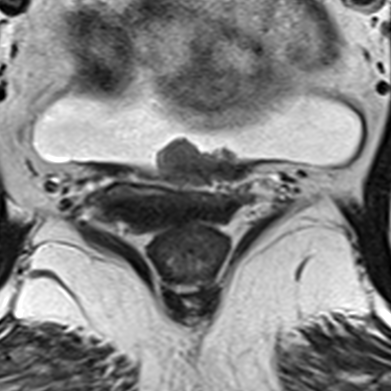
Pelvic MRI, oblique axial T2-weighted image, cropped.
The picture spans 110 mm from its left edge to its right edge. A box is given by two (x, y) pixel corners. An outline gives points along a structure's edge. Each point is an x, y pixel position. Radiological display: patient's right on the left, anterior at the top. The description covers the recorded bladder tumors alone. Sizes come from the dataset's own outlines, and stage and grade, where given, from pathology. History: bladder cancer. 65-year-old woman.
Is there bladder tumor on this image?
A tumor measures 2.3 x 1.0 cm in this plane.
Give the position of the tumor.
Box (154, 136)-(233, 171).
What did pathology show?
On pathology this was non-muscle-invasive (T1, invading subepithelial connective tissue) and high grade.